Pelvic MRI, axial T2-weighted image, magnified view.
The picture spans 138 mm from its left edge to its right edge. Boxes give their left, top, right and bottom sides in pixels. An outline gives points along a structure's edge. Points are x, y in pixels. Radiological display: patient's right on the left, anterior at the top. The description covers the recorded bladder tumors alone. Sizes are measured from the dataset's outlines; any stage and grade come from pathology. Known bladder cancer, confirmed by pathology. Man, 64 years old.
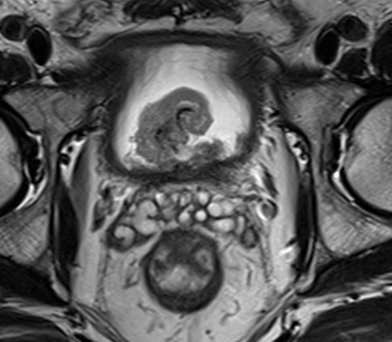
There is a tumor, 38 x 32 mm on this image.
The tumor lies at box left=121, top=87, right=224, bottom=171.
Recorded pathology: non-muscle-invasive, Ta.